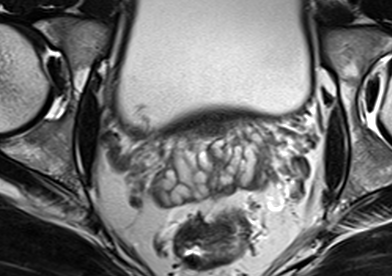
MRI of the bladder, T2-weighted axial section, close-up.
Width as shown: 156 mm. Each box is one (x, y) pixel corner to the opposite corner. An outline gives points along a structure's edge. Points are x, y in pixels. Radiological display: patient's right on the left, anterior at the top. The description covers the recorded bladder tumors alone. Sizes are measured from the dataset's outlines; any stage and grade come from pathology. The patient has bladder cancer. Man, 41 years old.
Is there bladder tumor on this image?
A bladder tumor to the patient's right of the midline measures 12 x 8 mm in this plane. Its largest section is on another slice.
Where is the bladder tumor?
Box (132, 102) to (150, 130).